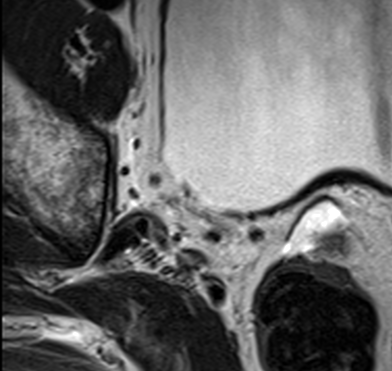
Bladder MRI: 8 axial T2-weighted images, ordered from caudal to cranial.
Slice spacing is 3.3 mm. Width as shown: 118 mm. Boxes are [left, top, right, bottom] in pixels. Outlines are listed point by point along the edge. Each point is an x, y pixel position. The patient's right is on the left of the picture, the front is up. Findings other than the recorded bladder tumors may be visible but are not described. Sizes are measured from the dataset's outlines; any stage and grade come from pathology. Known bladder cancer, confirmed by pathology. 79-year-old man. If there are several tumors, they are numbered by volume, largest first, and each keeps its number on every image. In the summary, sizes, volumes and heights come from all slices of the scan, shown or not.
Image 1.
The slice passes just below the recorded tumor.
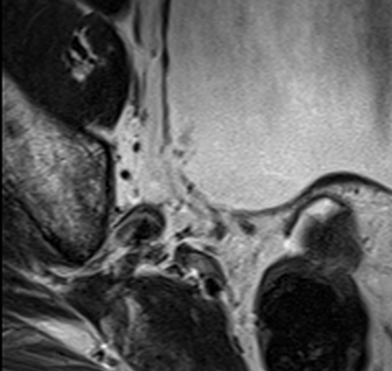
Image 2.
There is a bladder mass on the patient's right, 9 x 4 mm on this image. Its largest section is on another slice. Position: bladder mass outline 190,119 194,119 194,125 188,134 188,144 179,144 177,142.
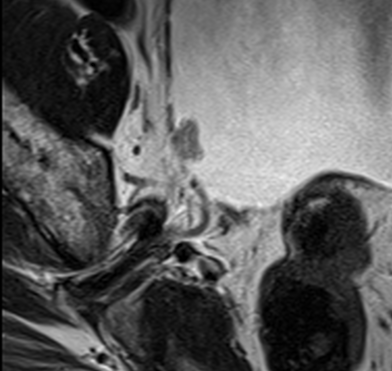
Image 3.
A bladder mass is seen to the patient's right of the midline; it measures 1.3 x 1.0 cm on this slice. Position: bladder mass box [170, 119, 203, 157].
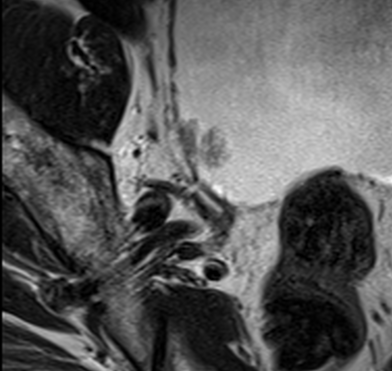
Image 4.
A bladder mass to the patient's right of the midline measures 1.9 x 1.3 cm in this plane. Position: bladder mass box [177, 119, 230, 167].
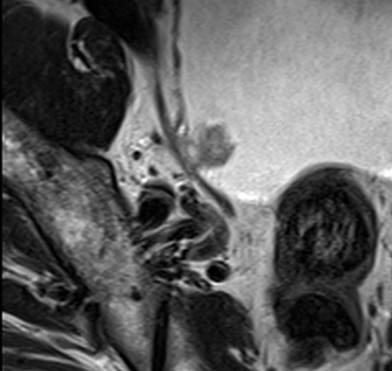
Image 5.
There is a bladder mass to the patient's right of the midline, 1.7 x 1.4 cm on this image. Position: bladder mass box [189, 123, 236, 167].
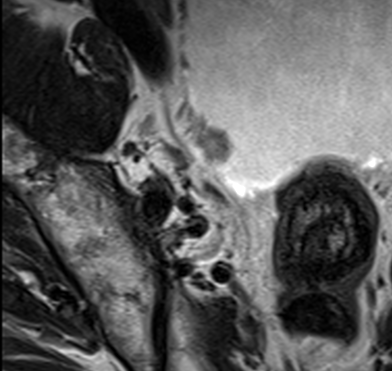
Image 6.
There is a bladder mass on the patient's right, 1.2 x 1.2 cm on this image. Position: bladder mass box [191, 125, 230, 163].
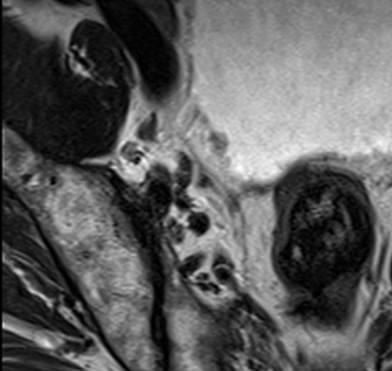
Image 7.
A bladder mass on the patient's right measures 8 x 5 mm in this plane. It is larger on other slices. Position: bladder mass box [210, 131, 228, 155].
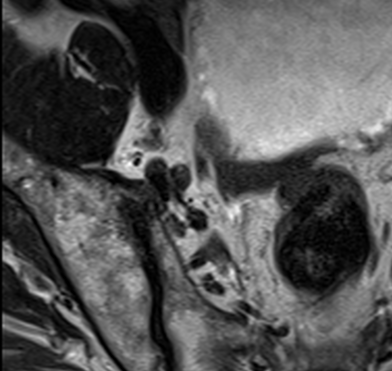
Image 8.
This image lies above the recorded tumor.
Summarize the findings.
- There is one recorded bladder tumor.
- The tumor: 1.9 x 1.3 x 2.0 cm on the patient's right; largest cross-section at or near image 4.
- Recorded pathology: non-muscle-invasive, Ta.